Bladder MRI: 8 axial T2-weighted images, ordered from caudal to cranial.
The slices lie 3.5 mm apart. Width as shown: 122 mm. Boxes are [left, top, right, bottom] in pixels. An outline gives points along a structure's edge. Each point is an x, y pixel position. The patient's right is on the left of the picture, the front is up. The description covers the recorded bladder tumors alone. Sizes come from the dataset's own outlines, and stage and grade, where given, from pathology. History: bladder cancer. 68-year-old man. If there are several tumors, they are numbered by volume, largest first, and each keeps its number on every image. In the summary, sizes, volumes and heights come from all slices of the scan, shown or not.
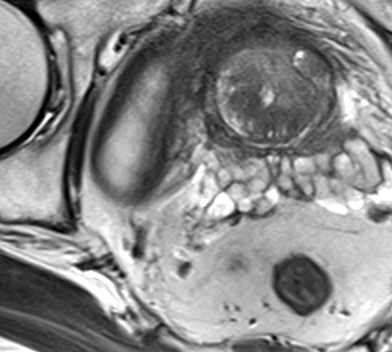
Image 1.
The slice passes just below the recorded tumor.
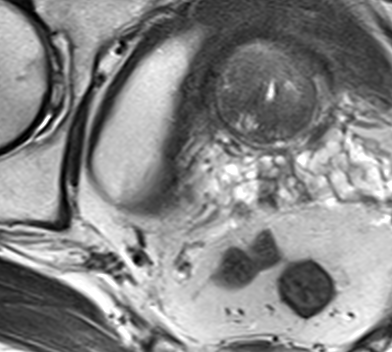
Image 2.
A bladder tumor to the patient's right of the midline measures 19 x 10 mm in this plane. It is larger on other slices. Position: bladder tumor box [118, 162, 161, 205].
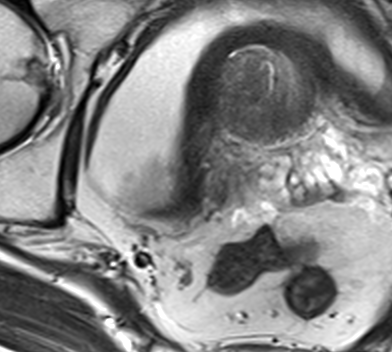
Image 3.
There is a bladder tumor to the patient's right of the midline, 23 x 17 mm on this image. Position: bladder tumor box [112, 154, 175, 211].
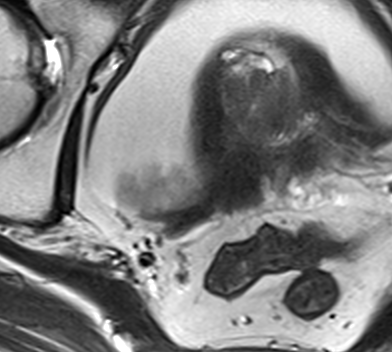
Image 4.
There is a bladder tumor to the patient's right of the midline, 29 x 20 mm on this image. Position: bladder tumor box [110, 160, 199, 215].
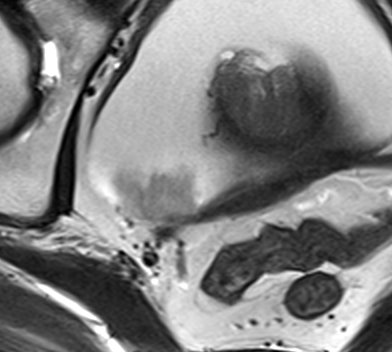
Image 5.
A bladder tumor to the patient's right of the midline measures 28 x 19 mm in this plane. Position: bladder tumor box [110, 166, 197, 221].
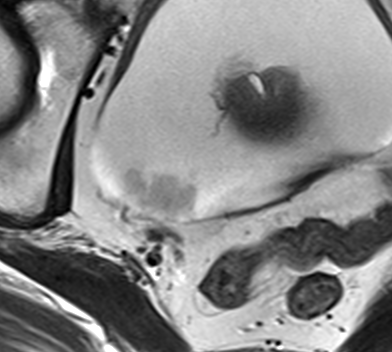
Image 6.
There is a bladder tumor to the patient's right of the midline, 28 x 18 mm on this image. Position: bladder tumor box [120, 170, 195, 227].
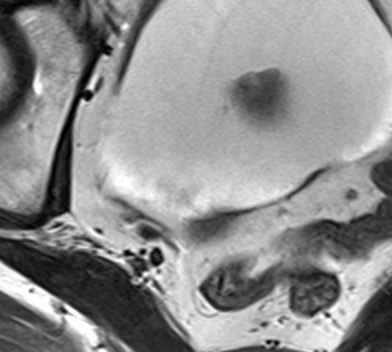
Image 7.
There is a bladder tumor to the patient's right of the midline, 16 x 11 mm on this image. Its largest section is on another slice. Position: bladder tumor box [156, 180, 201, 211].
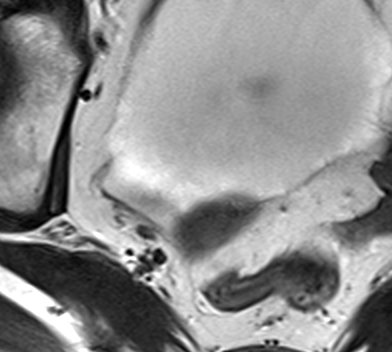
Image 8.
This image lies above the recorded tumor.
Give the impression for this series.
There is one recorded bladder tumor. The tumor: 29 x 20 x 21 mm on the patient's right, about 5 mL; largest cross-section at or near image 4. Pathology recorded a low-grade, non-muscle-invasive tumor (pTa).